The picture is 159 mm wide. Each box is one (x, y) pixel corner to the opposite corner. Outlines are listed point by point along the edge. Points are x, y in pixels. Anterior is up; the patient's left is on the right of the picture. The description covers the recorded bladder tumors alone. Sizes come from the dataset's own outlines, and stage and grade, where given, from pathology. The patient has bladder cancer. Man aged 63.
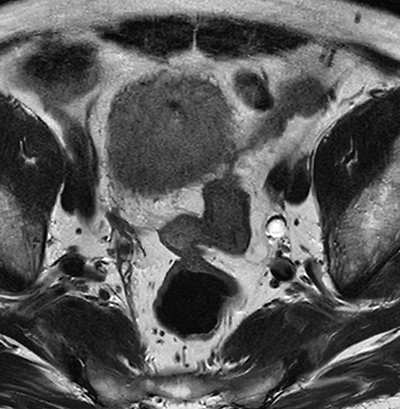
Pelvic MRI, axial T2-weighted image, close-up.
[{"name": "mass", "at": "outline 173,70 192,70 213,81 234,126 204,178 166,194 133,194 113,177 106,157 111,106 137,74"}]
There is a mass, 56 x 49 mm on this image.
Recorded pathology: muscle-invasive, T2.